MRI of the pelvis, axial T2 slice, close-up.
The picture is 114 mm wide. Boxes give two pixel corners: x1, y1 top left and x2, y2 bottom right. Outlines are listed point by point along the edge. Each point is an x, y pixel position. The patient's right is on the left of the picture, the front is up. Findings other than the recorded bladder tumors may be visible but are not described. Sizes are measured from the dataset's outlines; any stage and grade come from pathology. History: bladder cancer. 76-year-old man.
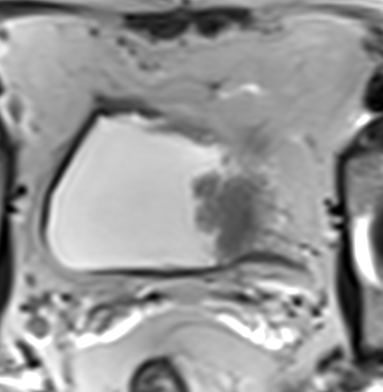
A tumor is seen; it measures 3.2 x 2.6 cm on this slice.
The tumor lies at outline 199,172 214,172 218,179 241,172 265,176 265,191 253,203 253,222 261,234 218,268 214,230 195,226 199,199 191,183.
Pathology recorded a low-grade, non-muscle-invasive tumor (pTa).